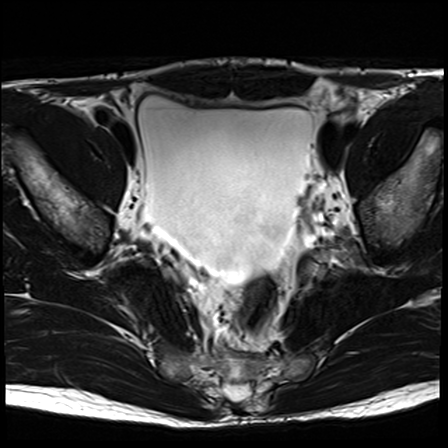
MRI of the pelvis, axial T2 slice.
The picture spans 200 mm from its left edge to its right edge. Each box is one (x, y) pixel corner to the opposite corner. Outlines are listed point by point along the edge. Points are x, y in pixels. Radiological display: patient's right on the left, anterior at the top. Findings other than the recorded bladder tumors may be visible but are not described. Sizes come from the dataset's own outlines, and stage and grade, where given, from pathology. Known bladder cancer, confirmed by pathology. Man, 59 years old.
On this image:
- Mass: box (295, 196) to (301, 203)
A mass on the patient's left measures 4 x 3 mm in this plane. Its largest section is on another slice.